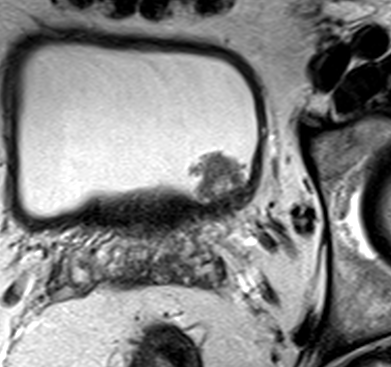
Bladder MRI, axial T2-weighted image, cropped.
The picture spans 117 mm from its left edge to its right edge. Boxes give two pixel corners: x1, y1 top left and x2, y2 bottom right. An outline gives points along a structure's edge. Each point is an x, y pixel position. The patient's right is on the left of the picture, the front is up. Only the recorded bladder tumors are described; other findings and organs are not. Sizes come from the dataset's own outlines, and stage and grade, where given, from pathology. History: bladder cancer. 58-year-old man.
The mass lies at box x1=188 y1=152 x2=247 y2=199.
A mass is seen to the patient's left of the midline; it measures 19 x 15 mm on this slice.
Pathology recorded a low-grade, non-muscle-invasive tumor (pTa).